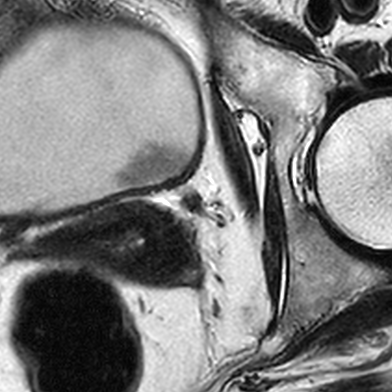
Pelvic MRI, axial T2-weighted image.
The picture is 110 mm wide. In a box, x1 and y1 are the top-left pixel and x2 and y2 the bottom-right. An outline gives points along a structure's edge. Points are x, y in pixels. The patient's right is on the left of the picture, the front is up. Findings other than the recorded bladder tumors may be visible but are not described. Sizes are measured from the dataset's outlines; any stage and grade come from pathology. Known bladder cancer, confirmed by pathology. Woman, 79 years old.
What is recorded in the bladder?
A bladder mass is seen to the patient's left of the midline; it measures 22 x 12 mm on this slice.
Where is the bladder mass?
Outline 145,141 179,147 188,151 190,156 184,167 167,179 119,186 119,166.
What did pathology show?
Pathology: non-muscle-invasive bladder cancer, pTa, low grade.